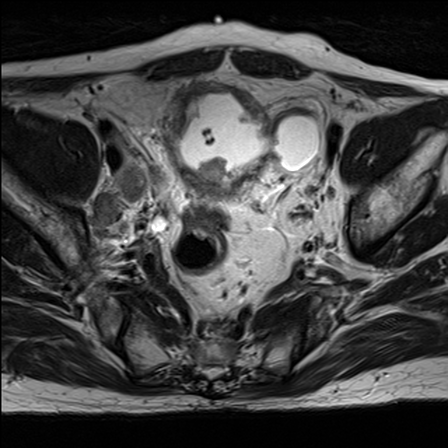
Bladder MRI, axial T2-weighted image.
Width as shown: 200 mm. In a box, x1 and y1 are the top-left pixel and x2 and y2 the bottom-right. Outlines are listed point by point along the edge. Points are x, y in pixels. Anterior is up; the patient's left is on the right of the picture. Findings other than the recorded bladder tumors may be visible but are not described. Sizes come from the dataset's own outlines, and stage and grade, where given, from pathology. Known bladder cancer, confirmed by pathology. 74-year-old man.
A bladder mass measures 1.6 x 1.1 cm in this plane. This slice lies above its largest section.
[{"name": "bladder mass", "at": "box x1=192 y1=158 x2=227 y2=182"}]